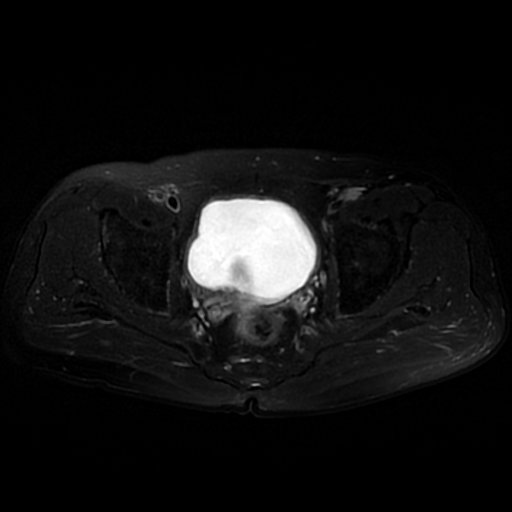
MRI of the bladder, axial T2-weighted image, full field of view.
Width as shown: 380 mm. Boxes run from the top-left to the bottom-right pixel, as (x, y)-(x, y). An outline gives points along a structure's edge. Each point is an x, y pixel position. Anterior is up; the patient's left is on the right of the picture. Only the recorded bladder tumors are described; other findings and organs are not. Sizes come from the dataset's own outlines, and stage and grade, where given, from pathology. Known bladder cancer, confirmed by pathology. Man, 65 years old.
There is a mass, 31 x 20 mm on this image. Its largest section is on another slice.
Mass: outline (231, 257) (236, 257) (251, 264) (253, 292) (247, 292) (229, 279).